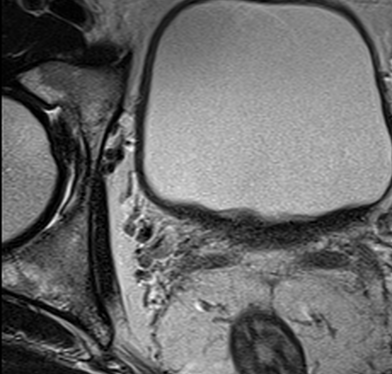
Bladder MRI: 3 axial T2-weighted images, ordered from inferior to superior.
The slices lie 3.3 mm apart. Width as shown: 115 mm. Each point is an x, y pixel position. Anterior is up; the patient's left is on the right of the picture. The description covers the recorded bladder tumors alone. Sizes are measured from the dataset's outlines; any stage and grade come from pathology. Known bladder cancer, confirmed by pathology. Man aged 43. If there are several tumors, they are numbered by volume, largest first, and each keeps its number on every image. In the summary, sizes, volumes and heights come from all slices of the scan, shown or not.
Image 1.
This image lies below the recorded tumor.
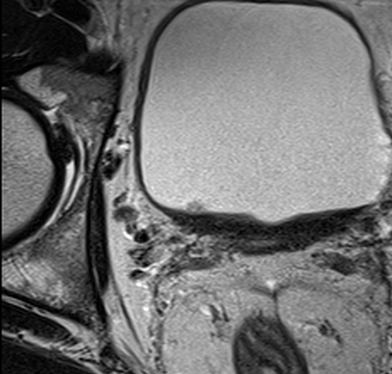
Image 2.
There is a mass to the patient's right of the midline, 6 x 4 mm on this image. Position: mass (193, 207).
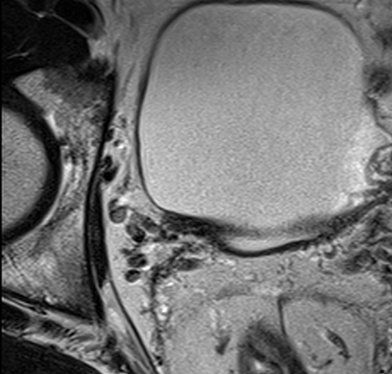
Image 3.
The slice passes just above the recorded tumor.
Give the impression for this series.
- A single bladder tumor is recorded.
- The tumor: 6 x 4 mm to the patient's right of the midline; largest cross-section at or near image 2.
- Pathology: non-muscle-invasive bladder cancer, pTa, low grade.